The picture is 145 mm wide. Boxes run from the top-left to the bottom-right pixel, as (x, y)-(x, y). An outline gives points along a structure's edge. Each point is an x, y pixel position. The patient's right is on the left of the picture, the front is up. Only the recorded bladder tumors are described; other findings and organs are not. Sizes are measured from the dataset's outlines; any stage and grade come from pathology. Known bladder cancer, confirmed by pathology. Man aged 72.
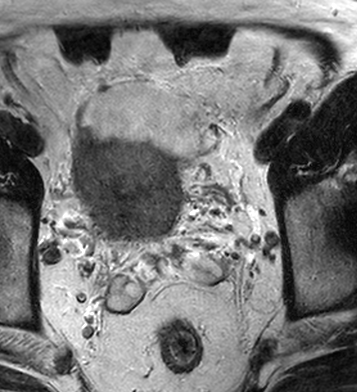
Pelvic MRI, axial T2-weighted image, close-up.
There is a tumor, 5.6 x 4.7 cm on this image.
[{"name": "tumor", "at": "outline (88, 123) (102, 135) (183, 152) (180, 199) (167, 231) (112, 238) (95, 228) (71, 167) (71, 143)"}]
Pathology recorded a high-grade, muscle-invasive tumor (pT4).